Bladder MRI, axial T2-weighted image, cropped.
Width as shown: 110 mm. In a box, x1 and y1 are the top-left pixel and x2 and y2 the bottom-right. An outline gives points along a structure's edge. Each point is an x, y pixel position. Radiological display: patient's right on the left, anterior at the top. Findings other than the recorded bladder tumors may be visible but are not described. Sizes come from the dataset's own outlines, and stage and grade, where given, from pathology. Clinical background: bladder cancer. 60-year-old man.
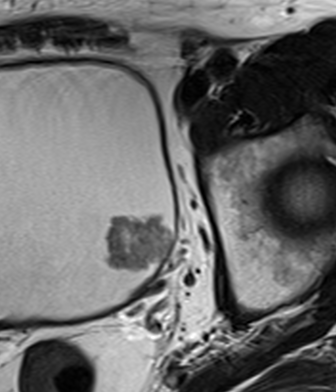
A tumor is seen to the patient's left of the midline; it measures 26 x 22 mm on this slice.
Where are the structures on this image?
The tumor is seen at outline 123,213 140,220 144,219 142,215 161,213 161,222 173,232 165,255 157,263 150,263 146,270 131,272 127,268 109,268 104,263 108,253 104,232 111,224 109,217.
Pathology result: pTa, non-invasive papillary carcinoma; low grade.